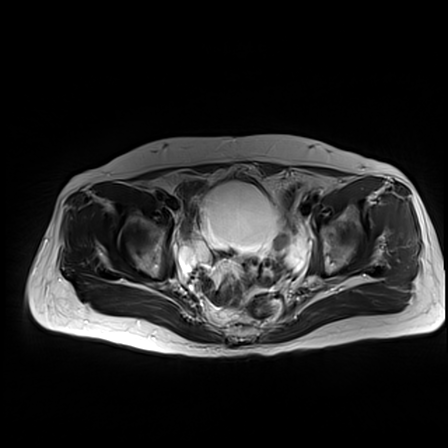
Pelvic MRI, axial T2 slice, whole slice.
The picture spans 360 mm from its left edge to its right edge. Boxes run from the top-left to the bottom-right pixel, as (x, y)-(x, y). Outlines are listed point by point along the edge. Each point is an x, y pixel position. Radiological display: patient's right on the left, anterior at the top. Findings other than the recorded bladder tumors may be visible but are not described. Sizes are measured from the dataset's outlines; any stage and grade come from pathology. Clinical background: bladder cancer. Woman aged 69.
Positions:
- Bladder tumor: outline (284, 233) (286, 233) (289, 237) (289, 244) (283, 249) (276, 251) (272, 240) (276, 235)
There is a bladder tumor to the patient's left of the midline, 1.8 x 1.5 cm on this image.
Pathology recorded a low-grade, non-muscle-invasive tumor (pTa).